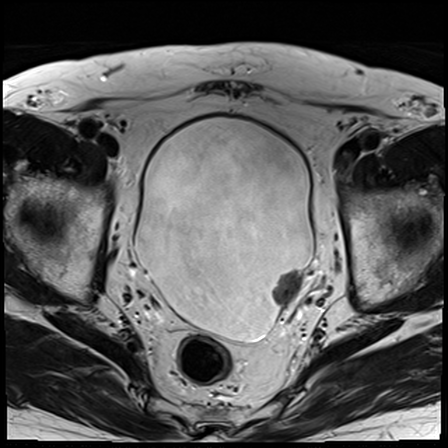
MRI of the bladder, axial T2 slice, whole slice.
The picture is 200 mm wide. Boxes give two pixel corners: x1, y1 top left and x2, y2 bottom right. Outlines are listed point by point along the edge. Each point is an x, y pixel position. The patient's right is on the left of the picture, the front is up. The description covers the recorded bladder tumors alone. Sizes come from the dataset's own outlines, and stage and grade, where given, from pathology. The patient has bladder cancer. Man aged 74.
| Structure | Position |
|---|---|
| tumor | outline 294,269 301,270 300,287 284,305 279,305 273,301 272,289 277,284 279,275 |
There is a tumor to the patient's left of the midline, 1.9 x 1.2 cm on this image.
Pathology: muscle-invasive bladder cancer, pT3, high grade.